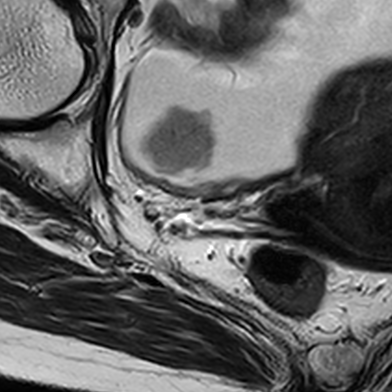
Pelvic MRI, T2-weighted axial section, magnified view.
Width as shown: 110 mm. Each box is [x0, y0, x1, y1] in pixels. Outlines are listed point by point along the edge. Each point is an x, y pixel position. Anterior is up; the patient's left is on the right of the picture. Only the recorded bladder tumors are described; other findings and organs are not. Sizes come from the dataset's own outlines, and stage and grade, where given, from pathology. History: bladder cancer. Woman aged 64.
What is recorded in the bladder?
There is a tumor to the patient's right of the midline, 23 x 21 mm on this image.
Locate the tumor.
Box [139, 104, 212, 173].
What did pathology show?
Pathology recorded a high-grade, non-muscle-invasive tumor (pT1).